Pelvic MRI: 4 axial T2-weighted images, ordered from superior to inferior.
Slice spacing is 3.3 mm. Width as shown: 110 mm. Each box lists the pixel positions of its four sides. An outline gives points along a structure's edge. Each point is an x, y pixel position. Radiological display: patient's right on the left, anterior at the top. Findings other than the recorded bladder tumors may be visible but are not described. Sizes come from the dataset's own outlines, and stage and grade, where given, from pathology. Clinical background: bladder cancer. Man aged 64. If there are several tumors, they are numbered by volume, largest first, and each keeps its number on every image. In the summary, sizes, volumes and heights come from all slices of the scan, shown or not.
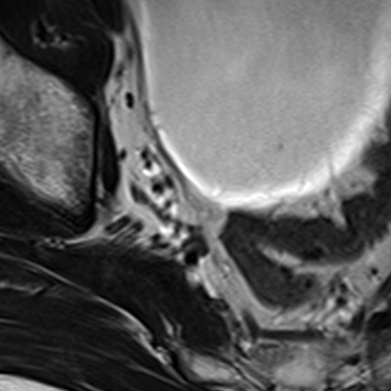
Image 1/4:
The slice passes just above the recorded tumor.
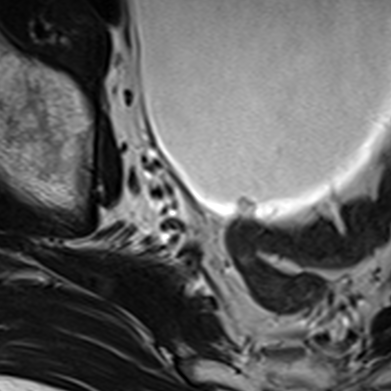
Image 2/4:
A tumor measures 8 x 7 mm in this plane. Position: tumor box left=234, top=196, right=255, bottom=217.
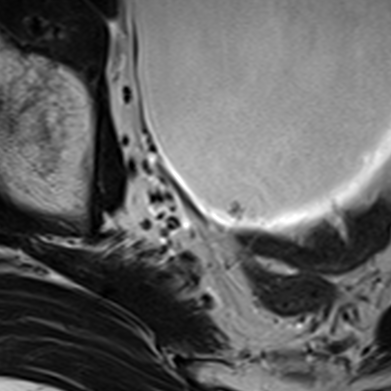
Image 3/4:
There is a tumor, 6 x 6 mm on this image. Position: tumor box left=227, top=200, right=242, bottom=220.
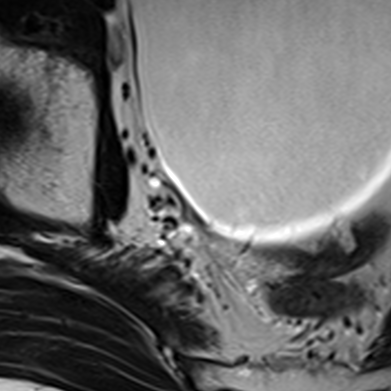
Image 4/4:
This image lies below the recorded tumor.
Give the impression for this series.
A single bladder tumor is recorded. The tumor: 8 x 7 mm; largest cross-section at or near image 2. Recorded pathology: non-muscle-invasive, Ta.